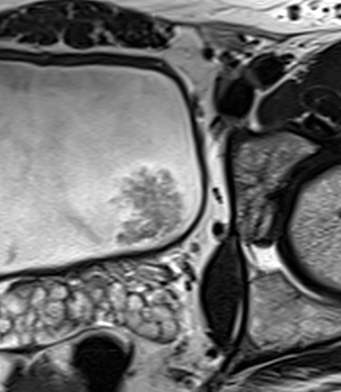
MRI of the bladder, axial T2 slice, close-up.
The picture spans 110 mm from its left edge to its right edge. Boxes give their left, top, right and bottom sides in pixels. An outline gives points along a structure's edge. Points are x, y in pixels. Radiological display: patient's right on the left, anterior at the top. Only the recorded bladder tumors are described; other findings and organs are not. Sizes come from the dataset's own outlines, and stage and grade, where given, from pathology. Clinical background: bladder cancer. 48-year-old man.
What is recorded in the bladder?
There is a tumor on the patient's left, 2.9 x 2.7 cm on this image.
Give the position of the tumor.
Box left=107, top=165, right=185, bottom=244.
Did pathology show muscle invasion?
Pathology: non-muscle-invasive bladder cancer, pTa, low grade.